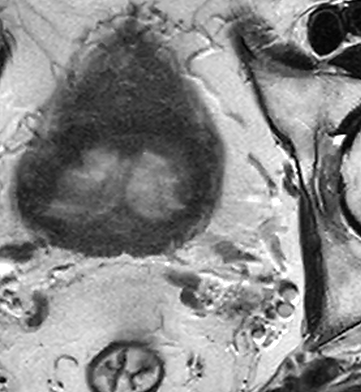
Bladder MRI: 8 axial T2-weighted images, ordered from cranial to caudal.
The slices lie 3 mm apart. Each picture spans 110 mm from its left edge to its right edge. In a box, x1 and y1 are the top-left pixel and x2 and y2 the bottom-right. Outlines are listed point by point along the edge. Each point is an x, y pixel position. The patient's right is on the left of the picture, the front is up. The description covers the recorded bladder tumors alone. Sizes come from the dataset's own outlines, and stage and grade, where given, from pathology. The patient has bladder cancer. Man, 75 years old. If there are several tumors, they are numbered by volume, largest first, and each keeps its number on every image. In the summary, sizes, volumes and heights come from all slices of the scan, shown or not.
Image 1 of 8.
The slice passes just above the recorded tumor.
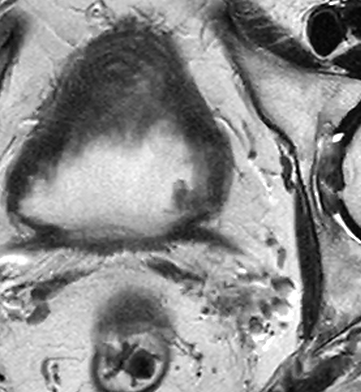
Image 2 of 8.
There is a bladder mass to the patient's left of the midline, 23 x 12 mm on this image. Its largest section is on another slice. Position: bladder mass box x1=171 y1=150 x2=210 y2=219.
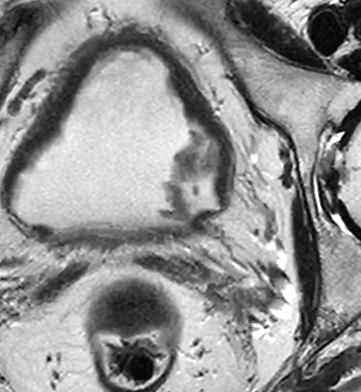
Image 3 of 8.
There is a bladder mass to the patient's left of the midline, 30 x 15 mm on this image. Position: bladder mass outline 187,125 202,128 218,144 218,163 196,183 189,180 177,183 177,198 192,215 192,221 168,219 159,214 167,204 157,194 157,188 167,180 168,166 187,141.
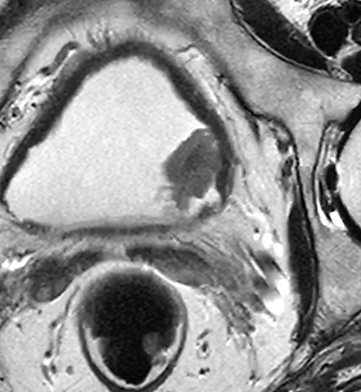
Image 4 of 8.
There is a bladder mass to the patient's left of the midline, 28 x 17 mm on this image. Position: bladder mass box x1=162 y1=124 x2=221 y2=212.
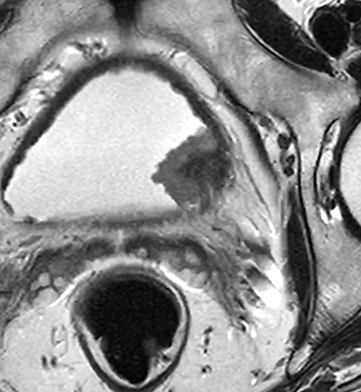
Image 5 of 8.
A bladder mass on the patient's left measures 26 x 21 mm in this plane. Position: bladder mass box x1=151 y1=124 x2=221 y2=206.
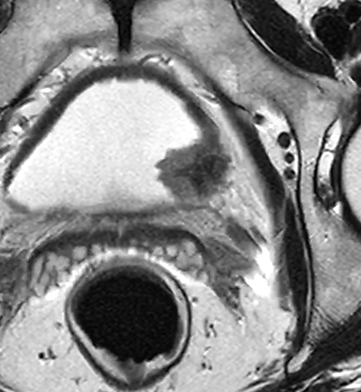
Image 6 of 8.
There is a bladder mass to the patient's left of the midline, 22 x 18 mm on this image. Position: bladder mass box x1=155 y1=136 x2=215 y2=202.
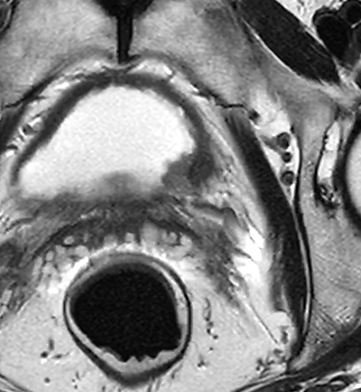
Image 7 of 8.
A bladder mass to the patient's left of the midline measures 16 x 10 mm in this plane. It is larger on other slices. Position: bladder mass box x1=159 y1=149 x2=200 y2=191.
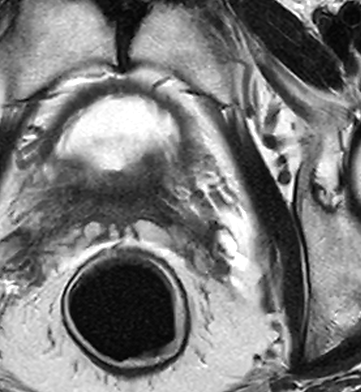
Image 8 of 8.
This image lies below the recorded tumor.
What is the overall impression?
A single bladder tumor is recorded. The tumor: 26 x 21 x 18 mm on the patient's left, about 4 mL; largest cross-section at or near image 5. On pathology this was muscle-invasive (T2, invading muscle) and high grade.